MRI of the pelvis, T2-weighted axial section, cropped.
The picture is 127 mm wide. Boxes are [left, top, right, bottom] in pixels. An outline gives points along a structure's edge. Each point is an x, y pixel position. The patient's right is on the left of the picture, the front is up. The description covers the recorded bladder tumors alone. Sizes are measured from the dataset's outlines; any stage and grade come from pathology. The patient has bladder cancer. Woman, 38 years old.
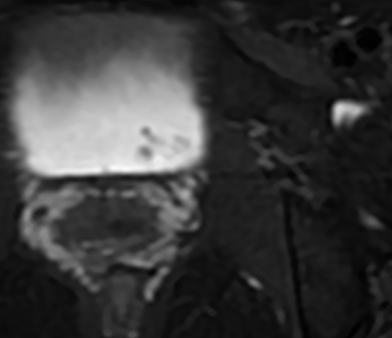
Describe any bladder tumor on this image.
There is a bladder tumor, 1.9 x 1.2 cm on this image. Its largest section is on another slice.
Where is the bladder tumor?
Box [136, 126, 191, 161].